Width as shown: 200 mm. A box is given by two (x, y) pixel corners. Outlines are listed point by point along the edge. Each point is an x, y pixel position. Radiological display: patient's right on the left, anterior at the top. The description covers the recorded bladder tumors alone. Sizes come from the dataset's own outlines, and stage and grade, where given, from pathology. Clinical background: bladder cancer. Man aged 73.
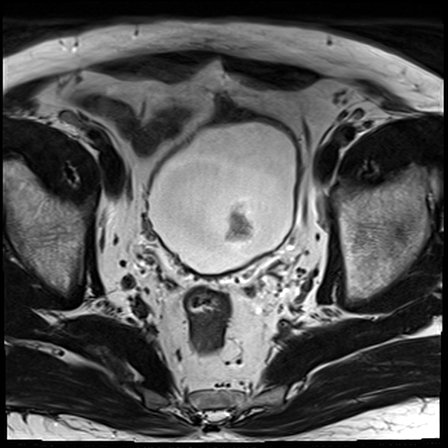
MRI of the pelvis, axial T2-weighted image.
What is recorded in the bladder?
There is a mass, 18 x 15 mm on this image. It is larger on other slices.
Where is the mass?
Box (225, 204)-(252, 240).